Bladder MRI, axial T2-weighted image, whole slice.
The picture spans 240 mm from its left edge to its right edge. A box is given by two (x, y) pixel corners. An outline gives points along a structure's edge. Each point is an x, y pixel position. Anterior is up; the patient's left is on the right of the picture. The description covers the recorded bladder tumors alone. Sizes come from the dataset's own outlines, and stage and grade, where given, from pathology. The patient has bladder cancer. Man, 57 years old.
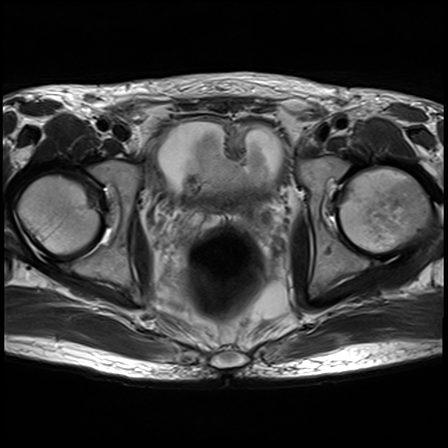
A bladder mass measures 58 x 52 mm in this plane.
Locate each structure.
The bladder mass is seen at outline (200, 116) (262, 125) (261, 128) (245, 129) (242, 137) (248, 143) (259, 146) (268, 168) (273, 172) (273, 179) (263, 185) (233, 191) (234, 195) (231, 196) (182, 196) (186, 164) (202, 133) (214, 130) (219, 143) (221, 146) (224, 142) (226, 129) (219, 123) (205, 122).
On pathology this was muscle-invasive (T2, invading muscle) and low grade.